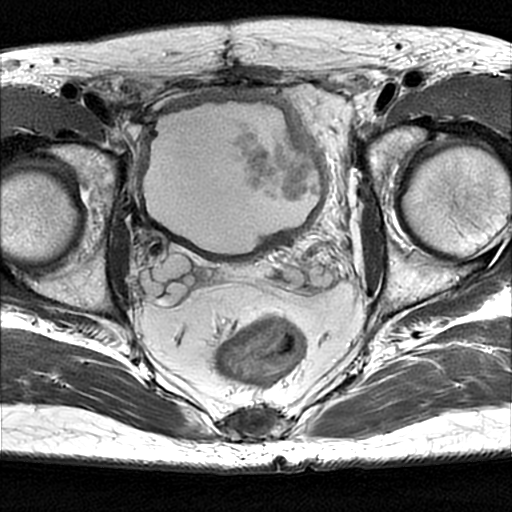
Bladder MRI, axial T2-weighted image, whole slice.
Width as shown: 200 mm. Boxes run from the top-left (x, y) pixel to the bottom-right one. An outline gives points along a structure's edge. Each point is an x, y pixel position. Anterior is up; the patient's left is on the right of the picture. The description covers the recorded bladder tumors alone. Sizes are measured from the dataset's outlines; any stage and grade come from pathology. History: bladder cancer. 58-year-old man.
Findings: There is a bladder mass, 4.2 x 2.6 cm on this image.
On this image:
- Bladder mass: box (235, 121) to (322, 198)
Pathology: muscle-invasive bladder cancer, pT2, high grade.